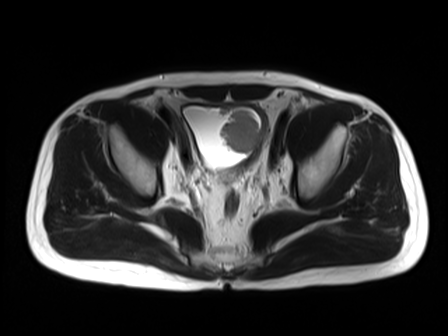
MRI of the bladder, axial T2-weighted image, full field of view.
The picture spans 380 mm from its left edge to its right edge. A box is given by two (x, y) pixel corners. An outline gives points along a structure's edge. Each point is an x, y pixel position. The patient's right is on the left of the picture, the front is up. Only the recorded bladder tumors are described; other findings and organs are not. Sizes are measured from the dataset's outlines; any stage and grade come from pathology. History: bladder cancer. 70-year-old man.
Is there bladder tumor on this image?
There are two recorded tumor areas on this image, sized in this plane. Area 1: 39 x 32 mm. Area 2: 11 x 8 mm.
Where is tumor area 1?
Outline (235, 111) (249, 111) (256, 119) (255, 129) (259, 133) (248, 153) (231, 151) (220, 133) (226, 122) (233, 122) (230, 115).
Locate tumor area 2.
Box (220, 105)-(230, 114).
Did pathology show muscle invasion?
Pathology result: pT2, invading muscle; high grade.